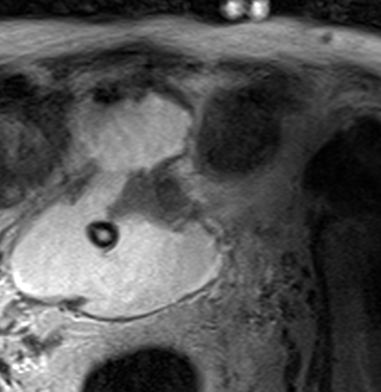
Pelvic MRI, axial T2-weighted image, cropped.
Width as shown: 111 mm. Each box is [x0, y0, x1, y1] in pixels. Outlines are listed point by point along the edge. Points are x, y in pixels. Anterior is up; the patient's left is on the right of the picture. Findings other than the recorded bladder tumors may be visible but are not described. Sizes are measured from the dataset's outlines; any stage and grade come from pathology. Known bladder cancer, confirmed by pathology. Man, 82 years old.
There is a mass, 3.0 x 2.1 cm on this image.
The mass occupies outline 178,157 176,161 178,185 183,191 208,206 208,213 204,217 193,219 183,228 168,228 153,223 140,213 129,213 118,219 110,219 112,202 125,189 129,176 136,170 140,168 146,170.
Pathology result: pT2, invading muscle; high grade.